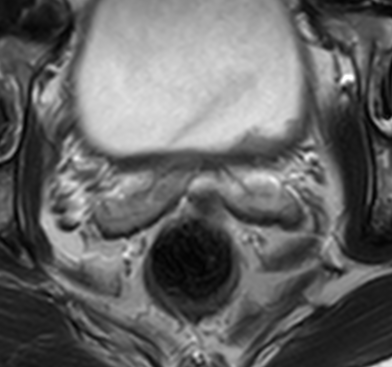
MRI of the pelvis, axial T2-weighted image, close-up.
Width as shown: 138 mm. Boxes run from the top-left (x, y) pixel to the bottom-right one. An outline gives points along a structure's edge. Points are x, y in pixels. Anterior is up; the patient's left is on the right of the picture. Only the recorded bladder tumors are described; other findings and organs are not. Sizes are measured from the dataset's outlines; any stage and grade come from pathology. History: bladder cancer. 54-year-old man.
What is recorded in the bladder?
A bladder mass on the patient's left measures 2.8 x 1.3 cm in this plane. This slice lies below its largest section.
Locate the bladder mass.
Box (224, 120) to (297, 156).